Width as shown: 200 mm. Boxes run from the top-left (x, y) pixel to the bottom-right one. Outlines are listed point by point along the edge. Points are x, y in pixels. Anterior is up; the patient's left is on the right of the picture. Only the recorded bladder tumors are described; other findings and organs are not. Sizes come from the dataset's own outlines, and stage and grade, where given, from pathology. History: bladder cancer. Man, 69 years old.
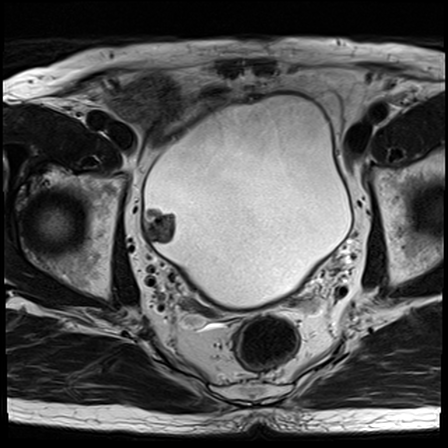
Pelvic MRI, axial T2 slice, full field of view.
A bladder mass is seen to the patient's right of the midline; it measures 19 x 18 mm on this slice.
Bladder mass: box (143, 207) to (174, 244).
Recorded pathology: non-muscle-invasive, Ta.